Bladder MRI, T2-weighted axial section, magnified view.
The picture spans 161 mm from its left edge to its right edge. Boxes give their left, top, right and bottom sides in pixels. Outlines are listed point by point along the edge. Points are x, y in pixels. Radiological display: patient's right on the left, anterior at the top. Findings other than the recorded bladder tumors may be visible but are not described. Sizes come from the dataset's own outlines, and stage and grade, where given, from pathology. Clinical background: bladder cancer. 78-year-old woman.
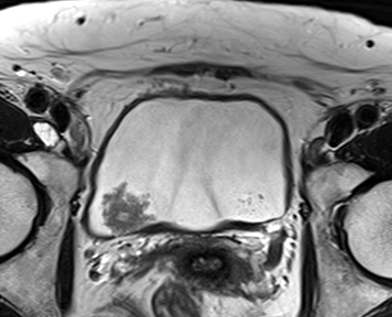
Tumor area 1 occupies outline (122, 181) (127, 181) (125, 189) (130, 193) (137, 196) (140, 192) (149, 193) (149, 203) (142, 212) (154, 213) (155, 218) (134, 230) (113, 233) (110, 227) (101, 224) (105, 218) (98, 206) (102, 204) (102, 193) (111, 192).
Tumor area 2 occupies box left=237, top=196, right=252, bottom=204.
Tumor area 3: box left=257, top=193, right=264, bottom=198.
There are three recorded tumor areas on this image, sized in this plane. Area 1: 2.5 x 2.3 cm on the patient's right. Area 2: 7 x 4 mm to the patient's left of the midline, largest section on another slice. Area 3: 3 x 3 mm to the patient's left of the midline.
Each is recorded as non-muscle-invasive (pTa), low grade.